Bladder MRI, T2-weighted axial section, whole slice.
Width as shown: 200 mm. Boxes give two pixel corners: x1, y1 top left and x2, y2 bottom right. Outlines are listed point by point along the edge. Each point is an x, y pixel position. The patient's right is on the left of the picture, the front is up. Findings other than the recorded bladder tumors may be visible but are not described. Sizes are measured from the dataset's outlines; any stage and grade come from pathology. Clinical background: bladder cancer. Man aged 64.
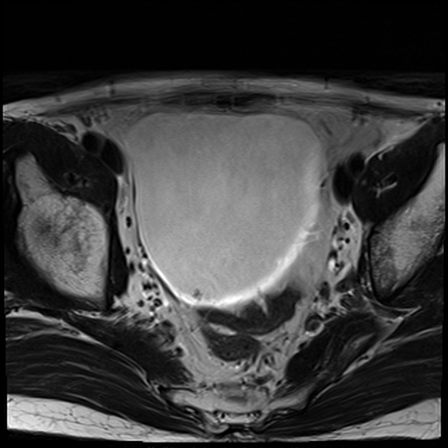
Bladder mass: box x1=192 y1=288 x2=201 y2=300.
A bladder mass is seen; it measures 6 x 6 mm on this slice.
On pathology this was non-muscle-invasive (Ta, non-invasive papillary carcinoma) and low grade.